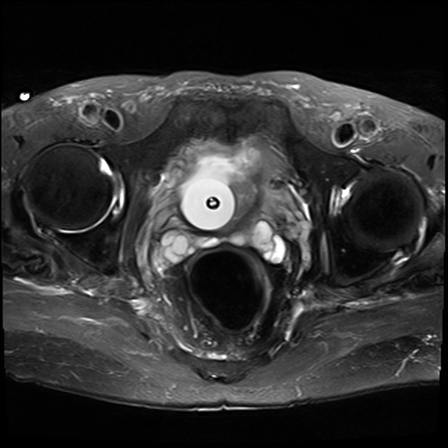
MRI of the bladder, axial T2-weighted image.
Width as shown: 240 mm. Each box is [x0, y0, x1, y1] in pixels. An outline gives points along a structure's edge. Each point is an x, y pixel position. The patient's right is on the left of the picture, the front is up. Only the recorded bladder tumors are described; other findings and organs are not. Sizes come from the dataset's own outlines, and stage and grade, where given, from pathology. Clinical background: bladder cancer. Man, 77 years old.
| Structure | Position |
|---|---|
| tumor | outline 248,149 256,149 266,157 263,193 252,214 228,233 224,231 223,226 237,213 237,199 230,181 245,165 |
A tumor is seen; it measures 48 x 20 mm on this slice. This slice lies below its largest section.